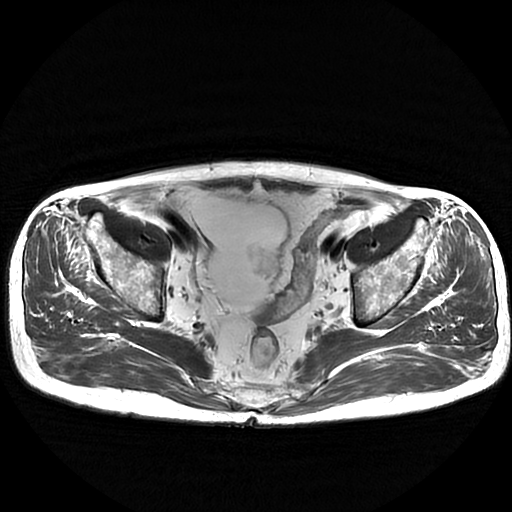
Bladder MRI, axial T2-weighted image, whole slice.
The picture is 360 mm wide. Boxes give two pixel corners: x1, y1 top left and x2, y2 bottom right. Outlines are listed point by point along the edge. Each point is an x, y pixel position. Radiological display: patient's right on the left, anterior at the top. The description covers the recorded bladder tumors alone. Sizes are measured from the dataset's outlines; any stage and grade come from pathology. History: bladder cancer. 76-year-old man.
Findings: A tumor is seen; it measures 3.0 x 2.4 cm on this slice. This slice lies above its largest section.
Positions:
- Tumor: box x1=247 y1=242 x2=280 y2=279